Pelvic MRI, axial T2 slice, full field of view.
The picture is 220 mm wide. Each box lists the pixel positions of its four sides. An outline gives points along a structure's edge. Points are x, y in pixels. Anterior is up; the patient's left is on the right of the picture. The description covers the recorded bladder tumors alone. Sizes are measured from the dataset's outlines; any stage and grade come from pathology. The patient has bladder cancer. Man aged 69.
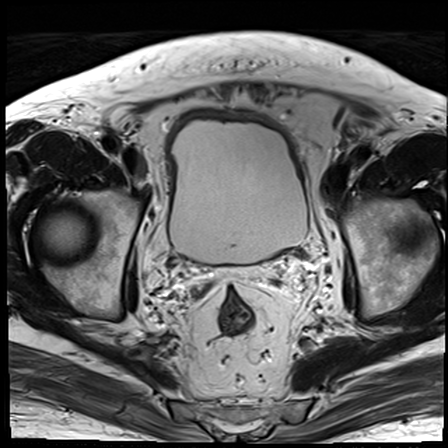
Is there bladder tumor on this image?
Two tumor areas are recorded; sizes are in this plane. Area 1: 5 x 3 mm, largest section on another slice. Area 2: 3 x 2 mm.
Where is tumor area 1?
Box left=230, top=242, right=237, bottom=248.
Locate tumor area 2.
Box left=224, top=246, right=227, bottom=251.